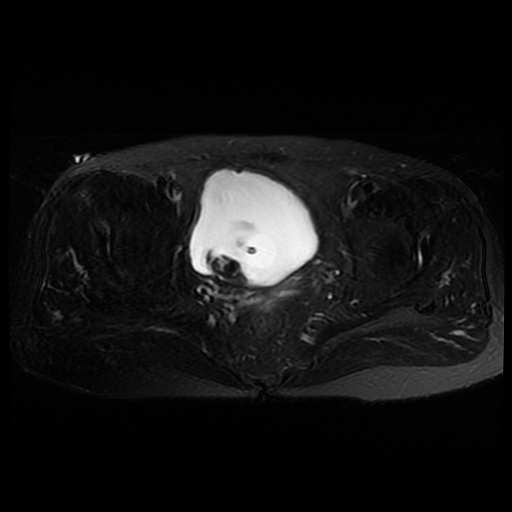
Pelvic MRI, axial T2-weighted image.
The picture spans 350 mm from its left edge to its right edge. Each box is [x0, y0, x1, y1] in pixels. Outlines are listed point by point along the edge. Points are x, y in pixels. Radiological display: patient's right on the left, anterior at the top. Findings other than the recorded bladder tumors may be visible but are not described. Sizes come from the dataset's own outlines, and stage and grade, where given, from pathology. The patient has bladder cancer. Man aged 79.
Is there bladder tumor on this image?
A bladder mass is seen; it measures 34 x 18 mm on this slice. This slice lies below its largest section.
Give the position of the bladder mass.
Outline 210,251 209,262 211,263 216,257 221,271 223,265 228,262 221,255 240,262 232,276 234,277 240,272 246,278 245,284 232,285 223,281 225,278 218,276 212,265 207,263 206,256.